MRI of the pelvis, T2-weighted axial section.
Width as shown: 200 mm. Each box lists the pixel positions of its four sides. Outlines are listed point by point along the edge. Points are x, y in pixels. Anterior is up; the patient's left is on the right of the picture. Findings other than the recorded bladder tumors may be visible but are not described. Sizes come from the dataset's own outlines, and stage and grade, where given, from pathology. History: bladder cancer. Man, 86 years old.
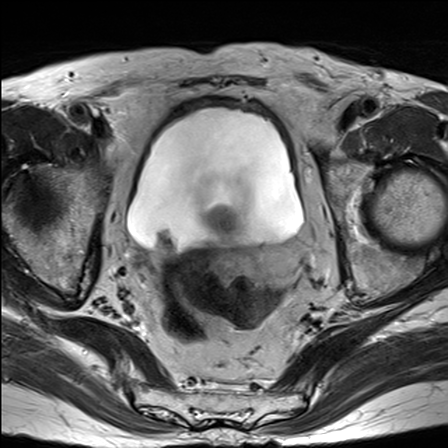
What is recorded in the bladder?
There is a tumor to the patient's right of the midline, 13 x 11 mm on this image.
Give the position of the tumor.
Box left=153, top=227, right=175, bottom=252.
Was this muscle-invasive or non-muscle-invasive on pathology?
Recorded pathology: non-muscle-invasive, T1.